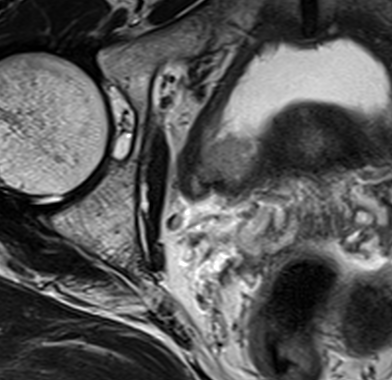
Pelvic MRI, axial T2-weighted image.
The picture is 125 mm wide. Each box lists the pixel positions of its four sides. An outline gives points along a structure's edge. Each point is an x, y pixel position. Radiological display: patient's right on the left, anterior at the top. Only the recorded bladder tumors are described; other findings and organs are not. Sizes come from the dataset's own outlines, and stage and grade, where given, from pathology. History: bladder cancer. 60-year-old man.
There is a mass on the patient's right, 2.1 x 1.9 cm on this image.
The mass lies at outline (227, 132) (248, 138) (252, 142) (250, 152) (256, 154) (256, 160) (236, 187) (227, 187) (223, 179) (203, 183) (199, 168) (203, 144) (207, 138).
Pathology recorded a high-grade, non-muscle-invasive tumor (pT1).